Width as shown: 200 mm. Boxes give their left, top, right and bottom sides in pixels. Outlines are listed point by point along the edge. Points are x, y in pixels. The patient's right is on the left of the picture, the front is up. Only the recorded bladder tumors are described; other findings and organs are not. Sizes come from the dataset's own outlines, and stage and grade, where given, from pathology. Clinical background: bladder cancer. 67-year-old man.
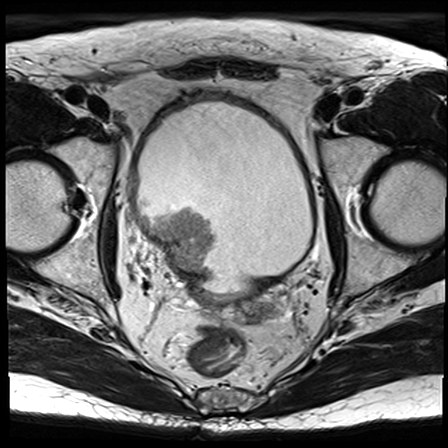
Bladder MRI, axial T2 slice, whole slice.
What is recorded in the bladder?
There is a mass to the patient's right of the midline, 52 x 27 mm on this image.
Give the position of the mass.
Box left=139, top=192, right=216, bottom=280.
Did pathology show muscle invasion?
Recorded pathology: muscle-invasive, T2.